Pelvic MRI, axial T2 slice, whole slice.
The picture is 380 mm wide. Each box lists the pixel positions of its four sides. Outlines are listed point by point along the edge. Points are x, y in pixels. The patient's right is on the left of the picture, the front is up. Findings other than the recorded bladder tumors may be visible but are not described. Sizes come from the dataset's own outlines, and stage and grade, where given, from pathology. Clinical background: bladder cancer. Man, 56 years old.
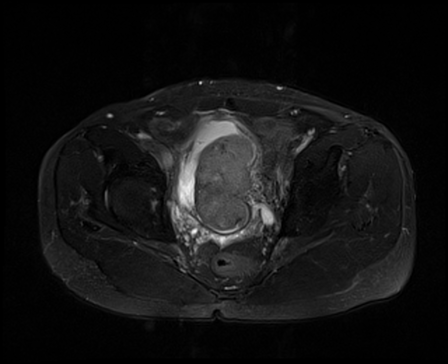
A bladder tumor measures 82 x 53 mm in this plane.
Bladder tumor: outline (220, 136) (235, 136) (247, 143) (254, 143) (254, 160) (249, 165) (248, 214) (244, 219) (244, 226) (235, 226) (234, 230) (220, 230) (210, 223) (205, 223) (198, 216) (193, 205) (193, 168) (202, 154).
Pathology: muscle-invasive bladder cancer, pT2, high grade.